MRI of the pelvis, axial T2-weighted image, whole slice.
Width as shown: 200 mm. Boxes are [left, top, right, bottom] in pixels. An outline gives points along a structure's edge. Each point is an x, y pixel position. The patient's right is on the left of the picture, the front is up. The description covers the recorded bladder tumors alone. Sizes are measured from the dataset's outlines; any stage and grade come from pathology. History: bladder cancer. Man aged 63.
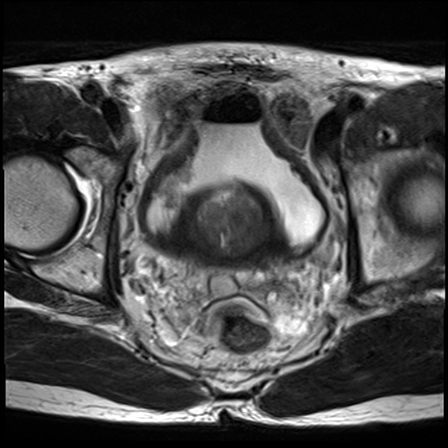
Findings: A mass on the patient's right measures 27 x 13 mm in this plane.
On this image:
- Mass: outline 188,156 193,156 195,171 189,182 179,191 181,203 177,207 168,209 154,193 171,174 182,167
Pathology result: pT1, invading subepithelial connective tissue; high grade.